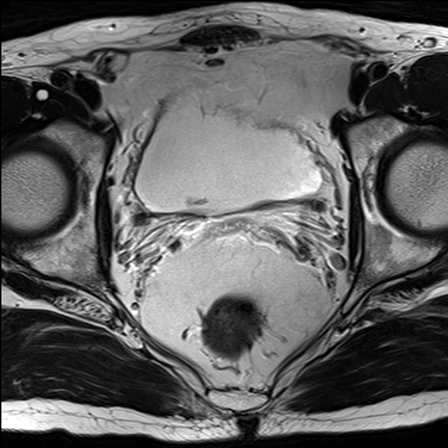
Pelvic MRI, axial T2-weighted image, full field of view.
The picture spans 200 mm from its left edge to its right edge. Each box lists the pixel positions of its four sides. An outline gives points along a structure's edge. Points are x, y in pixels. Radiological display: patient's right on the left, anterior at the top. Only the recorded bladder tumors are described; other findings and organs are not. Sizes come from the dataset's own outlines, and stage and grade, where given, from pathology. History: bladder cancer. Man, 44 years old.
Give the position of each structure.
The bladder mass is seen at box left=185, top=197, right=208, bottom=205.
A bladder mass measures 11 x 4 mm in this plane.
Pathology result: pTa, non-invasive papillary carcinoma; low grade.